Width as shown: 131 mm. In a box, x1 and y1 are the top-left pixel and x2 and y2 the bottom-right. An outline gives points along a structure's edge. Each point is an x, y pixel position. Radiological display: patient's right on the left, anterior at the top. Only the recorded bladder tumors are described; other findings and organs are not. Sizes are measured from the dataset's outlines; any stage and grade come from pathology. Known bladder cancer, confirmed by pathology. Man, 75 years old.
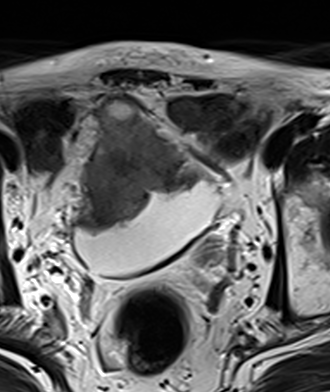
MRI of the bladder, T2-weighted axial section, magnified view.
Findings: A mass measures 52 x 47 mm in this plane.
Positions:
- Mass: outline 99,104 119,114 138,114 168,145 180,152 180,173 192,182 178,189 151,192 140,213 126,223 102,232 83,232 75,227 75,216 88,156 97,142
On pathology this was muscle-invasive (T3, invading perivesical tissue) and high grade.